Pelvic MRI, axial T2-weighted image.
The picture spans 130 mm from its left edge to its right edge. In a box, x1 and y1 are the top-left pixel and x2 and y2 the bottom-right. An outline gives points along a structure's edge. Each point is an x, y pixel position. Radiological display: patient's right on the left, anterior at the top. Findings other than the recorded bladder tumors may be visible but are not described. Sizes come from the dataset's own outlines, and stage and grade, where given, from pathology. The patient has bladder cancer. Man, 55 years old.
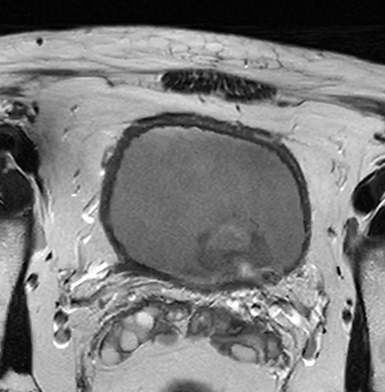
A bladder mass is seen; it measures 27 x 22 mm on this slice.
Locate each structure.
The bladder mass lies at box x1=196 y1=218 x2=273 y2=279.
Pathology recorded a high-grade, non-muscle-invasive tumor (pTa).